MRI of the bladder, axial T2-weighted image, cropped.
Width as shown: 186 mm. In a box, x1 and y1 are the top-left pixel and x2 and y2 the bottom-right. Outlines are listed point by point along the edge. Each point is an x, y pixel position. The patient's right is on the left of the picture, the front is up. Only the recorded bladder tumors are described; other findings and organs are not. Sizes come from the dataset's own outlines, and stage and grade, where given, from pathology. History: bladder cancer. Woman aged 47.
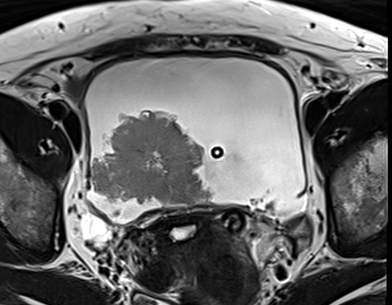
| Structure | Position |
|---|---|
| tumor area 1 | outline 141,109 178,113 179,124 204,146 203,162 195,169 215,191 212,201 108,204 94,195 92,162 103,153 101,132 111,134 117,112 136,115 |
| tumor area 2 | outline 250,197 265,197 257,208 274,199 274,211 288,211 288,215 258,213 |
| tumor area 3 | box x1=264 y1=185 x2=270 y2=192 |
Three tumor areas are recorded; sizes are in this plane. Area 1: 63 x 54 mm. Area 2: 20 x 10 mm on the patient's left. Area 3: 5 x 3 mm on the patient's left.
Recorded pathology: non-muscle-invasive, Ta.